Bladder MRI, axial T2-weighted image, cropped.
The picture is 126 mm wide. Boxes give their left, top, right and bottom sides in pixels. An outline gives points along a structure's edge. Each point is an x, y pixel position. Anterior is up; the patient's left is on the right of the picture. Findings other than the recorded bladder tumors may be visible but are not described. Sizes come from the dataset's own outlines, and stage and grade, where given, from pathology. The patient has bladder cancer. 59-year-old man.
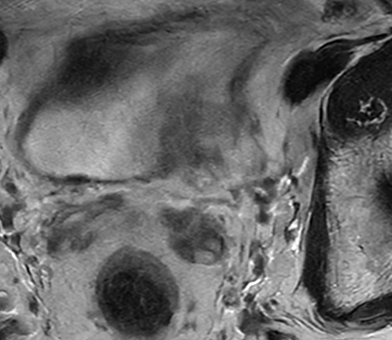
There is a mass, 39 x 21 mm on this image.
Mass: box left=145, top=95, right=246, bottom=177.
Pathology recorded a high-grade, muscle-invasive tumor (pT3).